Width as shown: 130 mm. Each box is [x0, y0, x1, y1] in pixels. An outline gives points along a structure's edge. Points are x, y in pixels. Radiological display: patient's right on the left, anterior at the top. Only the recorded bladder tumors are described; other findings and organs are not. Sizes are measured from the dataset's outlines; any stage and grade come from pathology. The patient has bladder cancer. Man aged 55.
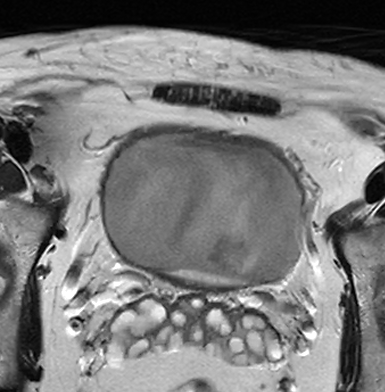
MRI of the bladder, axial T2-weighted image.
Findings: A mass is seen; it measures 17 x 15 mm on this slice. It is larger on other slices.
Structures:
- Mass: outline 223,236 241,236 253,242 253,253 240,277 215,269 207,259 211,245